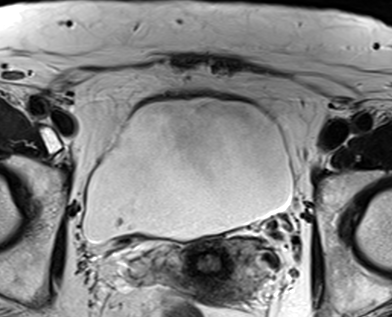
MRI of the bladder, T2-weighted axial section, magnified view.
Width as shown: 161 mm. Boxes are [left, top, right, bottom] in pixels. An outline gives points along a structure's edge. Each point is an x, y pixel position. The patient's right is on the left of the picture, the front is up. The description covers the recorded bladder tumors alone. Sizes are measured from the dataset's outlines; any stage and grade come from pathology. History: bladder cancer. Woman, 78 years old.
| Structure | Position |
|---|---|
| tumor area 1 | box [116, 218, 122, 227] |
| tumor area 2 | box [128, 225, 133, 229] |
There are two recorded tumor areas on this image, sized in this plane. Area 1: 5 x 3 mm on the patient's right, larger on other slices. Area 2: 3 x 2 mm on the patient's right.